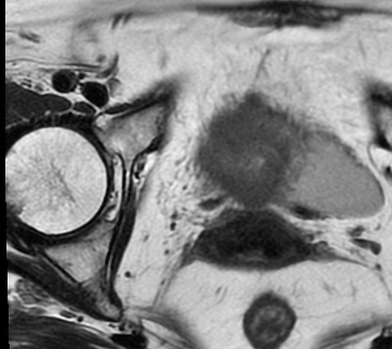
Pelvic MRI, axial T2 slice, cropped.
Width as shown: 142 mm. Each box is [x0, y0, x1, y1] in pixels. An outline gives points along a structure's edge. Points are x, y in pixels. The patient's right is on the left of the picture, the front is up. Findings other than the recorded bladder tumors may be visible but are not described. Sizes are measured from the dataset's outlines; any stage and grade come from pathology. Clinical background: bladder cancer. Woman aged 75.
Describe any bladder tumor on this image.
A tumor measures 4.1 x 3.7 cm in this plane.
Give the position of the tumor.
Box [196, 97, 302, 203].
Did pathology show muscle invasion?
On pathology this was muscle-invasive (T3, invading perivesical tissue) and high grade.